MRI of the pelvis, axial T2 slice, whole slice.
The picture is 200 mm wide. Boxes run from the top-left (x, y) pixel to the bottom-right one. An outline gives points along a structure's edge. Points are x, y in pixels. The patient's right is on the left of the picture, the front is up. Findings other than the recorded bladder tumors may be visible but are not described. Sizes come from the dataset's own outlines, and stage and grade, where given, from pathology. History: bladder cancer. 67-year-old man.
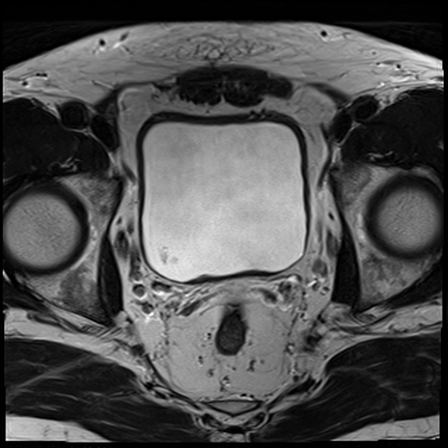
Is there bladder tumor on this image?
Two tumor areas are recorded; sizes are in this plane. Area 1: 9 x 4 mm on the patient's right, largest section on another slice. Area 2: 3 x 3 mm on the patient's right.
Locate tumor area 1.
Box (160, 246) to (167, 266).
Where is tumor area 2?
Box (169, 258) to (175, 262).